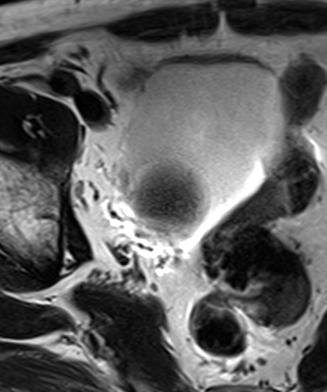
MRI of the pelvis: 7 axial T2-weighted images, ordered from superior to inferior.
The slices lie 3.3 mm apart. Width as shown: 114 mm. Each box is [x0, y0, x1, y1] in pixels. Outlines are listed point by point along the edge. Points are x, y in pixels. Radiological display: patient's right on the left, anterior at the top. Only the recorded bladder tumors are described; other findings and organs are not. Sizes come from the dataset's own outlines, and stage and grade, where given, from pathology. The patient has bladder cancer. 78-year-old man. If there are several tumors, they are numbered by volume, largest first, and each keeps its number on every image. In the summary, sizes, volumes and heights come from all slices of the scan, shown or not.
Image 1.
The slice passes just above the recorded tumor.
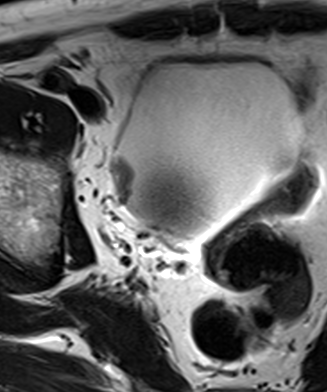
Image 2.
A tumor is seen on the patient's right; it measures 1.8 x 0.8 cm on this slice. Position: tumor box [111, 156, 133, 205].
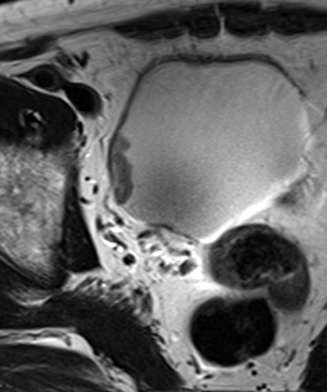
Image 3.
A tumor on the patient's right measures 2.6 x 0.8 cm in this plane. Position: tumor box [113, 131, 133, 205].
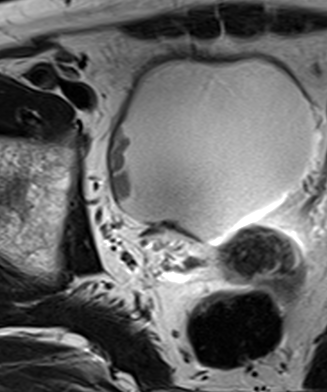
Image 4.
A tumor to the patient's right of the midline measures 2.7 x 0.7 cm in this plane. Position: tumor box [111, 125, 130, 201].
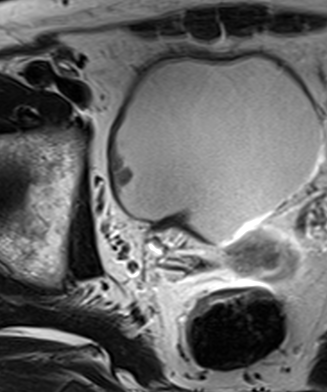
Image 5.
A tumor is seen on the patient's right; it measures 1.9 x 0.7 cm on this slice. Position: tumor box [111, 142, 132, 196].
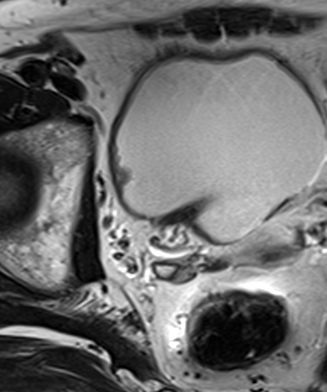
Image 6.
A tumor on the patient's right measures 1.6 x 0.7 cm in this plane. It is larger on other slices. Position: tumor box [113, 145, 132, 189].
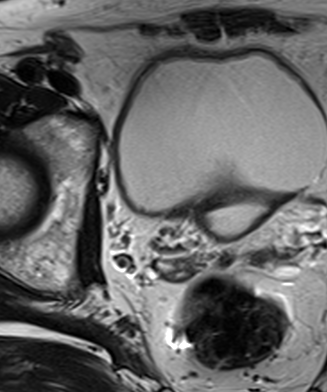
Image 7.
This image lies below the recorded tumor.
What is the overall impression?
There is one recorded bladder tumor. The tumor: 2.6 x 0.8 x 1.6 cm on the patient's right; largest cross-section at or near image 3. Pathology recorded a high-grade, non-muscle-invasive tumor (pT1).